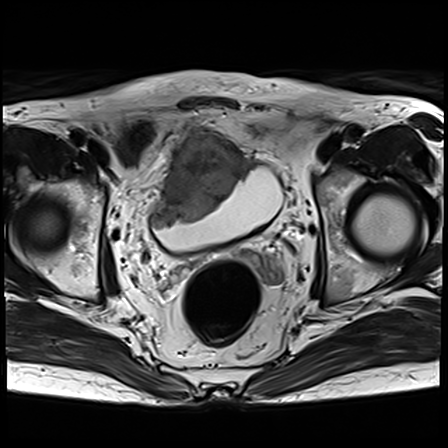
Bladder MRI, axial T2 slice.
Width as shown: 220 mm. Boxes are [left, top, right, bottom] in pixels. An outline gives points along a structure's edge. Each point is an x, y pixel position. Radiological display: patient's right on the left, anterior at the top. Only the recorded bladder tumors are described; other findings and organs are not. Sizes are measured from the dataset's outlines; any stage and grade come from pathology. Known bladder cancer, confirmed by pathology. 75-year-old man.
A bladder tumor measures 61 x 41 mm in this plane.
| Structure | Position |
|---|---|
| bladder tumor | box [151, 129, 255, 229] |
Recorded pathology: muscle-invasive, T3.